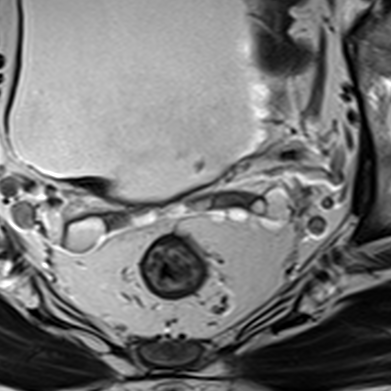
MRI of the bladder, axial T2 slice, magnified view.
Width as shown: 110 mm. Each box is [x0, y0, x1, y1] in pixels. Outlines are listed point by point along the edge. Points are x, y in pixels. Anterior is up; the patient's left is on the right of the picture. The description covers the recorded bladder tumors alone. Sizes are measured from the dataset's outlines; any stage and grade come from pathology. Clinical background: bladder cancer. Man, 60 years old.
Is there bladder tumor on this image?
There is a bladder mass, 5 x 3 mm on this image. Its largest section is on another slice.
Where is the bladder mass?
Box [192, 156, 204, 173].